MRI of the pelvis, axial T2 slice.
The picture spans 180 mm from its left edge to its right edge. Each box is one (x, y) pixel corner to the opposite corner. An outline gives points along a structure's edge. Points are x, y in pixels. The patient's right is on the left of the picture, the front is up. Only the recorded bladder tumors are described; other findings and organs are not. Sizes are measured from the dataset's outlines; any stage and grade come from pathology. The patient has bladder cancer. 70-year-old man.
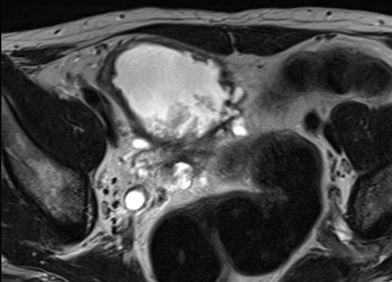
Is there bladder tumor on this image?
There are two recorded tumor areas on this image, sized in this plane. Area 1: 44 x 24 mm, largest section on another slice. Area 2: 12 x 6 mm, below its largest section. Some of the recorded areas overlap.
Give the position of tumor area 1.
Outline 198,90 209,91 215,101 223,99 224,107 234,110 232,114 196,141 167,140 144,132 140,120 143,114 158,113 156,117 163,120 171,101 185,99.
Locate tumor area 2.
Box (194, 95) to (215, 110).